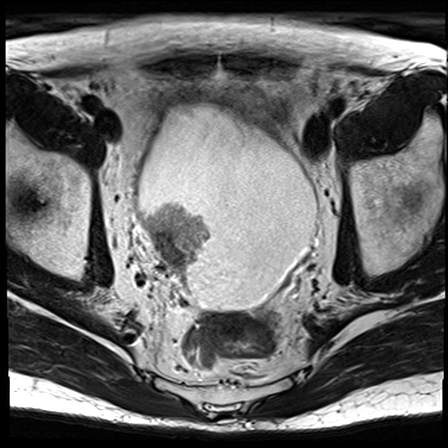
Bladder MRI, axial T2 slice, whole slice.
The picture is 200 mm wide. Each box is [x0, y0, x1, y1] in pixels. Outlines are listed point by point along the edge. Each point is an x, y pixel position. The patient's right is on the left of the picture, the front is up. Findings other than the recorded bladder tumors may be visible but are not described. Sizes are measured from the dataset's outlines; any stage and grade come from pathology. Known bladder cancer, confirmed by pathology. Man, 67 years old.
There is a mass to the patient's right of the midline, 35 x 25 mm on this image.
The mass occupies box [139, 200, 210, 268].
On pathology this was muscle-invasive (T2, invading muscle) and high grade.